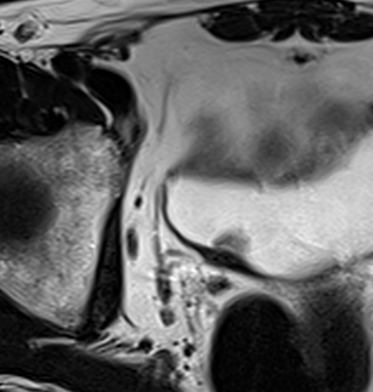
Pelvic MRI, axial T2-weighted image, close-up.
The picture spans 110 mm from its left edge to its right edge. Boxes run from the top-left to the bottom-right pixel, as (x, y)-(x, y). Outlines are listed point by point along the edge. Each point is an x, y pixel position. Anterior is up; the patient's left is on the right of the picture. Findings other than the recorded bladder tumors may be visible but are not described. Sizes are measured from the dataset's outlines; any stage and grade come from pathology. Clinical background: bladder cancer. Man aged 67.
Findings: A mass is seen to the patient's right of the midline; it measures 1.4 x 1.0 cm on this slice.
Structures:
- Mass: box (209, 225)-(251, 255)
Recorded pathology: non-muscle-invasive, Ta.